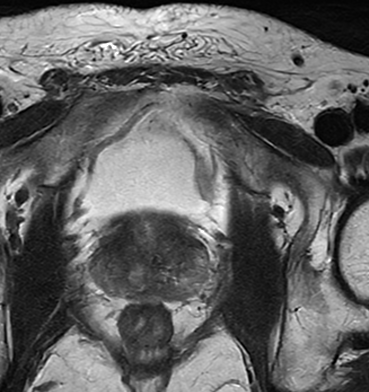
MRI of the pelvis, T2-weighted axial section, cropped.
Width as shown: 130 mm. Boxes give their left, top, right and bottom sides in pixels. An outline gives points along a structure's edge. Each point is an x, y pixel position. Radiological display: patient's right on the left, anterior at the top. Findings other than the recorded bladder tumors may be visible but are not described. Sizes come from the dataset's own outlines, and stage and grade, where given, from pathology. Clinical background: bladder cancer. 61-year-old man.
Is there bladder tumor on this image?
A bladder tumor is seen on the patient's left; it measures 1.7 x 0.6 cm on this slice. This slice lies below its largest section.
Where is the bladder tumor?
Box left=194, top=157, right=211, bottom=202.